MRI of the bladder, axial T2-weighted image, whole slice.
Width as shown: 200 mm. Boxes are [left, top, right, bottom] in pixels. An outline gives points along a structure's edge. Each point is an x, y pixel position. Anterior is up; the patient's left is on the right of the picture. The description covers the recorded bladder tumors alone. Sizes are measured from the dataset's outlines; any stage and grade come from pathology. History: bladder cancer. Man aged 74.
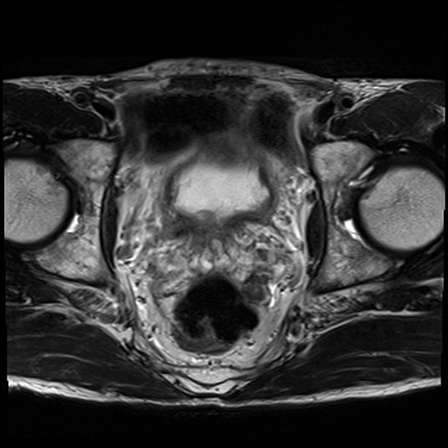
A tumor measures 1.2 x 0.8 cm in this plane. It is larger on other slices.
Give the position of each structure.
The tumor is seen at box [192, 209, 216, 226].